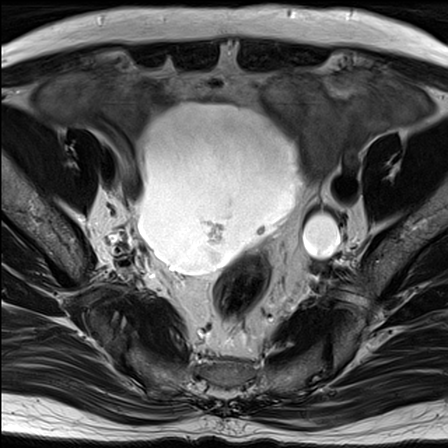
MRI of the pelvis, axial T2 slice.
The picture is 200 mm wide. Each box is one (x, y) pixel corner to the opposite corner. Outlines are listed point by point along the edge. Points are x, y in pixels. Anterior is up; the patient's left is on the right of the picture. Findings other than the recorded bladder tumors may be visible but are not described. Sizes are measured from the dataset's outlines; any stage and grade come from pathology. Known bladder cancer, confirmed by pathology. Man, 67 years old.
A tumor measures 1.4 x 1.1 cm in this plane. Its largest section is on another slice.
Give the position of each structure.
The tumor occupies box (199, 220) to (223, 245).